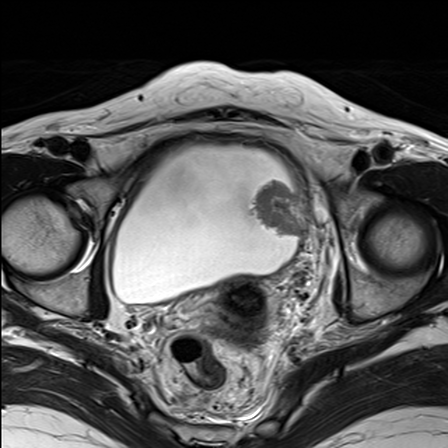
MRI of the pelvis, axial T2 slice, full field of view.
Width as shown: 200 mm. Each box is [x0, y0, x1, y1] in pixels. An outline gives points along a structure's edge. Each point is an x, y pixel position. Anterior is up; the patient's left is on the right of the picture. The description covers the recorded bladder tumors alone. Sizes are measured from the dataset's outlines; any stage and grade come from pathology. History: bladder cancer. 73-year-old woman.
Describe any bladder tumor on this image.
A tumor to the patient's left of the midline measures 3.1 x 2.5 cm in this plane.
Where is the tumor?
Box [245, 179, 307, 238].
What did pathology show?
Pathology recorded a high-grade, non-muscle-invasive tumor (pTa).